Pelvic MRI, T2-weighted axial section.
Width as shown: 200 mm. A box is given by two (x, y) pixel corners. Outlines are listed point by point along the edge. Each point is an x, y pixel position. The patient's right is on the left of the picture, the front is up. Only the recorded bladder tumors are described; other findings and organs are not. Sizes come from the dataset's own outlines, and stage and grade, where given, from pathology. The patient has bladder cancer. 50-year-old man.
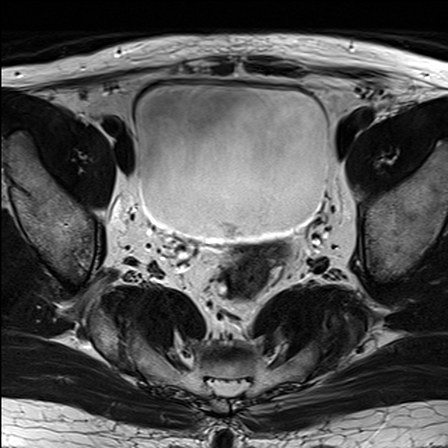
There is a bladder mass, 13 x 8 mm on this image. This slice lies above its largest section.
[{"name": "bladder mass", "at": "box (218, 223)-(243, 241)"}]